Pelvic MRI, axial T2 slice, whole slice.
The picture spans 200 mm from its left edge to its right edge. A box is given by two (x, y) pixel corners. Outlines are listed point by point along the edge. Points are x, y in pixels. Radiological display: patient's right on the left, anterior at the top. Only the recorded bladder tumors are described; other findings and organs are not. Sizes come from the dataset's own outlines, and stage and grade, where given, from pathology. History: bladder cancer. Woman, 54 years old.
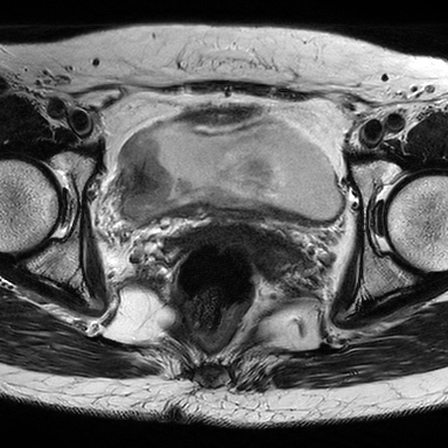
A bladder mass is seen on the patient's right; it measures 38 x 31 mm on this slice.
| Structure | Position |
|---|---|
| bladder mass | outline (134, 138) (154, 139) (156, 141) (159, 146) (158, 161) (173, 180) (172, 190) (161, 202) (176, 202) (175, 209) (146, 221) (133, 219) (125, 212) (121, 205) (125, 197) (149, 191) (156, 186) (139, 170) (127, 169) (123, 163) (119, 148) (123, 144) |
Recorded pathology: muscle-invasive, T2.